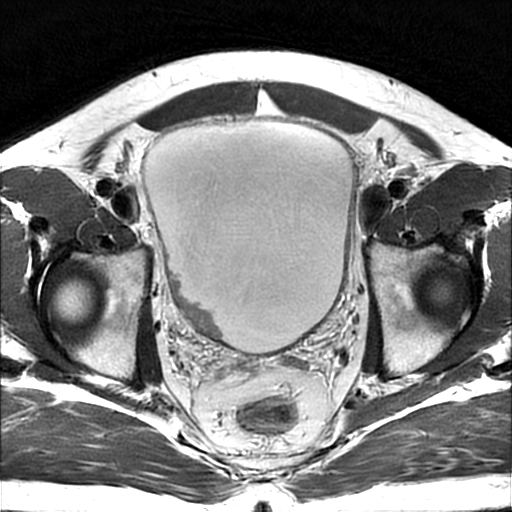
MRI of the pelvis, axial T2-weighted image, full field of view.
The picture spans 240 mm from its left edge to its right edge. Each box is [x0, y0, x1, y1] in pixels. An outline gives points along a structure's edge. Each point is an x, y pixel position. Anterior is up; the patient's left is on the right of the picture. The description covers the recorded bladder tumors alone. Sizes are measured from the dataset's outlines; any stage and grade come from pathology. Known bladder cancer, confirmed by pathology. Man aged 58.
[{"name": "bladder mass", "at": "outline 169,270 180,276 180,290 196,304 209,311 221,334 220,339 202,336 194,330 174,296 168,277"}]
There is a bladder mass on the patient's right, 41 x 11 mm on this image.
On pathology this was non-muscle-invasive (Ta, non-invasive papillary carcinoma) and high grade.